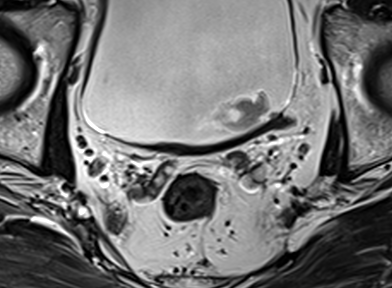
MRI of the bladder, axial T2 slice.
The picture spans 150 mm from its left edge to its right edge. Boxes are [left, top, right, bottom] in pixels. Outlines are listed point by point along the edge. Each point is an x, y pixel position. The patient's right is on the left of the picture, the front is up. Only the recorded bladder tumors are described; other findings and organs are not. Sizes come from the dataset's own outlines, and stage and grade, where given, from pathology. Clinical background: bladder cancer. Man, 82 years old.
Findings: There are two recorded tumor areas on this image, sized in this plane. Area 1: 2.1 x 1.4 cm. Area 2: 5 x 4 mm to the patient's left of the midline.
Positions:
- Tumor area 1: outline 259,91 266,95 269,105 261,117 261,122 247,132 228,132 225,129 225,124 233,124 242,117 237,108 230,108 228,105 239,96 247,96 254,101
- Tumor area 2: box [269, 111, 280, 119]
On pathology this was non-muscle-invasive (Ta, non-invasive papillary carcinoma) and low grade.